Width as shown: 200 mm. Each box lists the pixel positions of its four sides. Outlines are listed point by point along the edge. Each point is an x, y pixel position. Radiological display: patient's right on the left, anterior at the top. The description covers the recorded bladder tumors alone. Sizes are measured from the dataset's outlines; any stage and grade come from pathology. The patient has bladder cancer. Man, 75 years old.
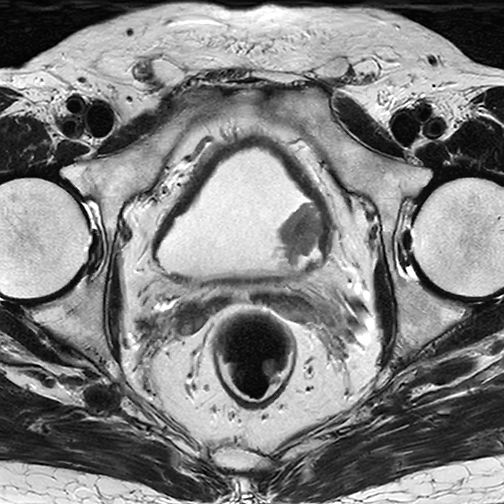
Pelvic MRI, T2-weighted axial section.
There is a bladder mass on the patient's left, 28 x 17 mm on this image.
The bladder mass lies at box left=277, top=199, right=322, bottom=266.
Pathology result: pT2, invading muscle; high grade.